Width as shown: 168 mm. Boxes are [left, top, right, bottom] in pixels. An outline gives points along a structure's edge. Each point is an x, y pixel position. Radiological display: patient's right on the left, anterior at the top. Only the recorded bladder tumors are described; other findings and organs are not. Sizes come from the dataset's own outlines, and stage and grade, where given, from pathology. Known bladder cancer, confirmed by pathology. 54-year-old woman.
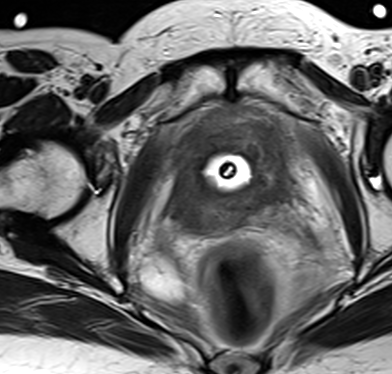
Bladder MRI, T2-weighted axial section, magnified view.
There are two recorded tumor areas on this image, sized in this plane. Area 1: 5.7 x 5.5 cm. Area 2: 6 x 3 mm.
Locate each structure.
Tumor area 1: outline 218,107 241,111 265,127 290,178 287,196 238,218 243,223 234,230 198,227 173,214 167,145 180,127.
Tumor area 2 is seen at box [219, 167, 233, 173].
Pathology: muscle-invasive bladder cancer, pT4, high grade.